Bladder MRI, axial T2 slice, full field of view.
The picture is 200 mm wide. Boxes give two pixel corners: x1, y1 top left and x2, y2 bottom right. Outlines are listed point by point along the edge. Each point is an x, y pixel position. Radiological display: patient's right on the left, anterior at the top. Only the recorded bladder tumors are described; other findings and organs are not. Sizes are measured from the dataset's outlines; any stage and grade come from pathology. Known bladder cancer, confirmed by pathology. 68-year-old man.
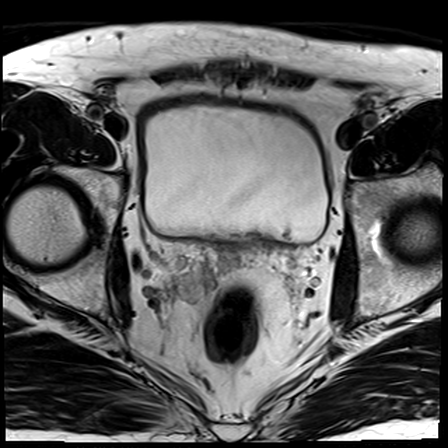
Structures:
- Bladder tumor: box x1=245 y1=224 x2=259 y2=236
A bladder tumor measures 7 x 6 mm in this plane. This slice lies below its largest section.